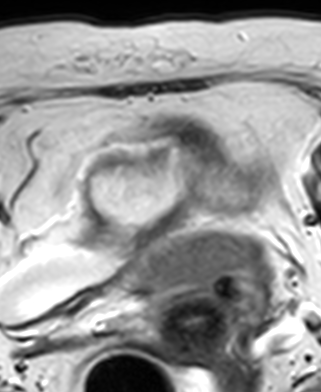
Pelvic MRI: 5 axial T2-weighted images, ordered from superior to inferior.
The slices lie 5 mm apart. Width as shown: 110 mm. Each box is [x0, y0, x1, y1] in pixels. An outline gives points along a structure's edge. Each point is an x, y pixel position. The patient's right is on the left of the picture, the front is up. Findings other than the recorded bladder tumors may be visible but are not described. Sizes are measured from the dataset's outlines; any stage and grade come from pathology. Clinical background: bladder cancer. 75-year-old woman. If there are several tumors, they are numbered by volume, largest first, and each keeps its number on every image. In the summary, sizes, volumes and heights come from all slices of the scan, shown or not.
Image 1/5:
This image lies above the recorded tumor.
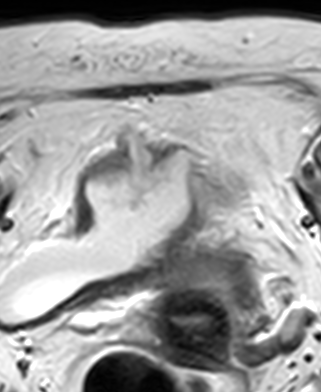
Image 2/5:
A mass measures 2.6 x 1.2 cm in this plane. Its largest section is on another slice. Position: mass box [120, 129, 153, 202].
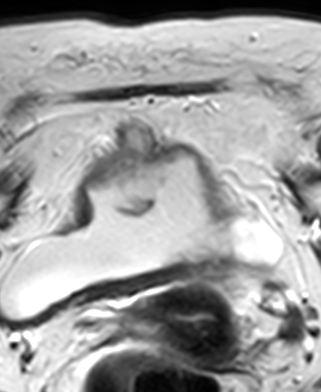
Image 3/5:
A mass measures 3.2 x 2.2 cm in this plane. Position: mass box [101, 123, 160, 213].
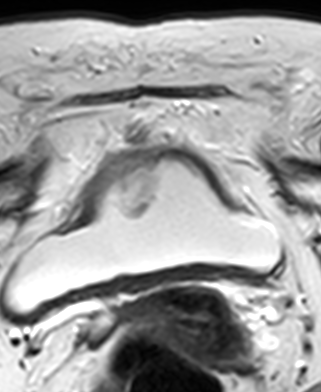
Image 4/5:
There is a mass, 3.3 x 1.8 cm on this image. Position: mass box [111, 121, 160, 216].
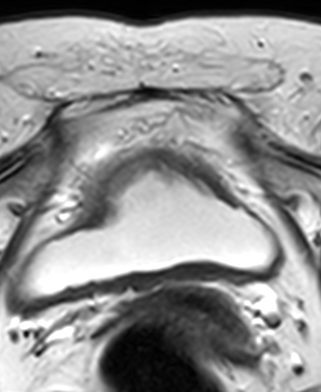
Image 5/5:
The slice passes just below the recorded tumor.
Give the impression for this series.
- A single bladder tumor is recorded.
- The tumor: 3.2 x 2.2 x 1.5 cm, about 5 mL; largest cross-section at or near image 3.
- Pathology recorded a high-grade, muscle-invasive tumor (pT4).